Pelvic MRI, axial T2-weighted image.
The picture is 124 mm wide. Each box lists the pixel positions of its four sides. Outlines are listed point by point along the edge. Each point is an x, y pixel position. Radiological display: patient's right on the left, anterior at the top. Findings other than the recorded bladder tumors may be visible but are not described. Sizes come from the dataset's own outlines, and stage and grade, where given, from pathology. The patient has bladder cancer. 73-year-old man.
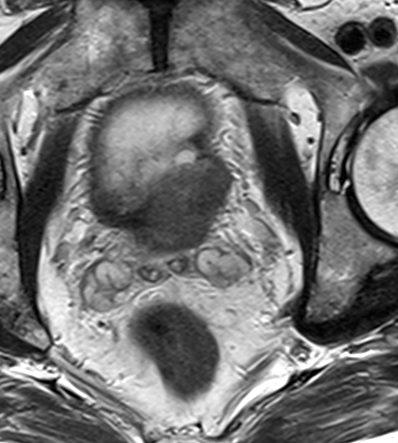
[{"name": "bladder tumor", "at": "outline (214, 153) (229, 170) (231, 188) (200, 244) (162, 249) (128, 235) (117, 214) (141, 182)"}]
There is a bladder tumor, 3.9 x 2.7 cm on this image.
Pathology recorded a high-grade, muscle-invasive tumor (pT3).